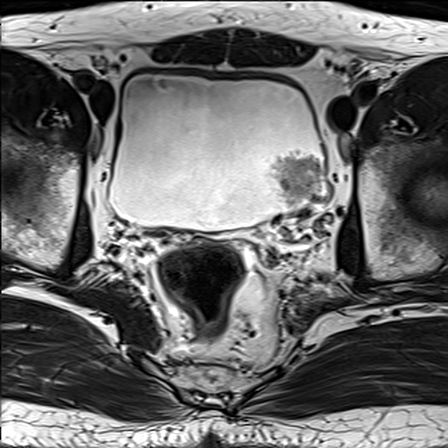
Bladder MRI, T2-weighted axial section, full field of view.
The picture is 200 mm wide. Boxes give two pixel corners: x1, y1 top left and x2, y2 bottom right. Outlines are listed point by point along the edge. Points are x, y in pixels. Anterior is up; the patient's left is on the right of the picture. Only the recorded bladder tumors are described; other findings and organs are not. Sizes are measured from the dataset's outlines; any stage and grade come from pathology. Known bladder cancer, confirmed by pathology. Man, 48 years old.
Findings: A bladder tumor to the patient's left of the midline measures 2.9 x 2.8 cm in this plane.
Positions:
- Bladder tumor: box x1=265 y1=148 x2=324 y2=206
On pathology this was non-muscle-invasive (Ta, non-invasive papillary carcinoma) and low grade.